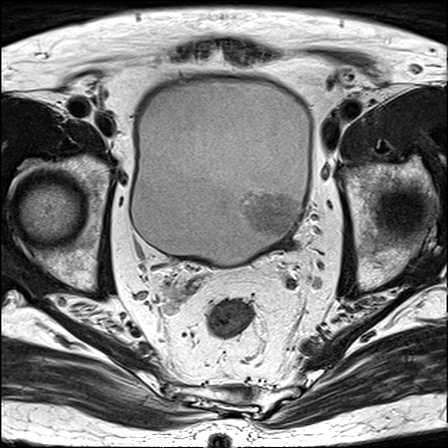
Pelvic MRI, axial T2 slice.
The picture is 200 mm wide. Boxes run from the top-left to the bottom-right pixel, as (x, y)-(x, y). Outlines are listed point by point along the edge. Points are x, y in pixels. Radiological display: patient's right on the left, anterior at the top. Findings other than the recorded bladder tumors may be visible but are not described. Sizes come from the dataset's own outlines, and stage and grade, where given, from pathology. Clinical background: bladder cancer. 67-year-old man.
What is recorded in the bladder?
A bladder tumor to the patient's left of the midline measures 27 x 20 mm in this plane.
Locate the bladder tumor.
Outline (251, 191) (282, 192) (297, 200) (297, 214) (283, 234) (268, 234) (254, 227) (241, 209) (241, 199).
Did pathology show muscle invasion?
On pathology this was non-muscle-invasive (Ta, non-invasive papillary carcinoma) and high grade.